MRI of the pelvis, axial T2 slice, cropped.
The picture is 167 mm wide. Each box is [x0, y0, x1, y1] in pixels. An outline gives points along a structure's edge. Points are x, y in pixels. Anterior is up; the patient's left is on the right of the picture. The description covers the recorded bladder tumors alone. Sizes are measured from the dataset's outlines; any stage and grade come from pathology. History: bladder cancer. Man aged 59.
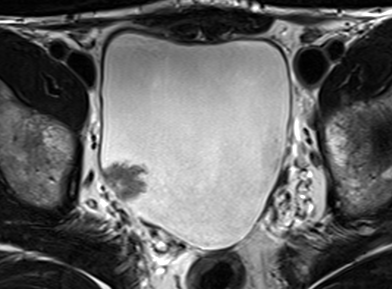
A tumor is seen to the patient's right of the midline; it measures 20 x 18 mm on this slice.
The tumor occupies outline 128,159 131,165 144,165 148,172 143,175 147,184 141,194 131,200 122,200 106,181 103,170 115,162 121,166.
Pathology recorded a low-grade, non-muscle-invasive tumor (pT1).